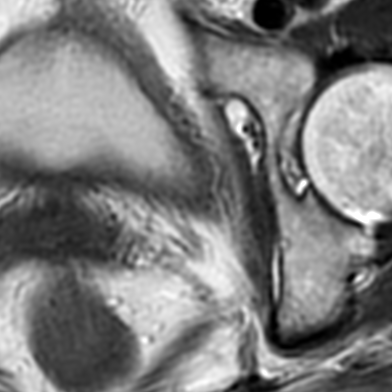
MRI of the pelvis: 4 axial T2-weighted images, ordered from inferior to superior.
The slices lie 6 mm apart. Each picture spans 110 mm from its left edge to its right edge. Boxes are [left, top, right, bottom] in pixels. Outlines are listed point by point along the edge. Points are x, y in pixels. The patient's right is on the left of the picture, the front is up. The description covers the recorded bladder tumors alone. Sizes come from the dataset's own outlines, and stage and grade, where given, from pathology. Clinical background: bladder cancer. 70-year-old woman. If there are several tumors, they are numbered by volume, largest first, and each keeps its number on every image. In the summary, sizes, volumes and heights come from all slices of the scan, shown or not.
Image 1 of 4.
This image lies below the recorded tumor.
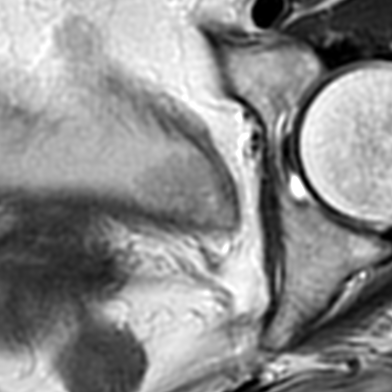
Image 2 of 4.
There is a bladder mass on the patient's left, 26 x 20 mm on this image. Position: bladder mass box [132, 153, 221, 219].
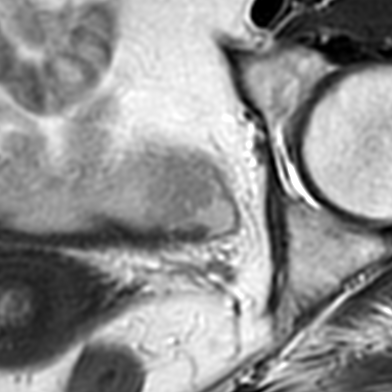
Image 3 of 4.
A bladder mass is seen to the patient's left of the midline; it measures 23 x 19 mm on this slice. Position: bladder mass box [143, 164, 219, 226].
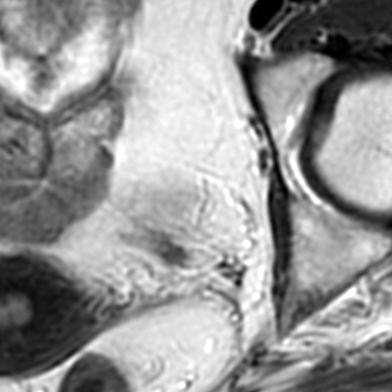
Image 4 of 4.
The slice passes just above the recorded tumor.
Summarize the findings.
There is one recorded bladder tumor. The tumor: 26 x 20 x 12 mm on the patient's left, about 4 mL; largest cross-section at or near image 2. Pathology: non-muscle-invasive bladder cancer, pTa, high grade.